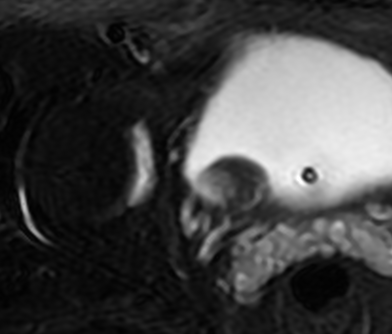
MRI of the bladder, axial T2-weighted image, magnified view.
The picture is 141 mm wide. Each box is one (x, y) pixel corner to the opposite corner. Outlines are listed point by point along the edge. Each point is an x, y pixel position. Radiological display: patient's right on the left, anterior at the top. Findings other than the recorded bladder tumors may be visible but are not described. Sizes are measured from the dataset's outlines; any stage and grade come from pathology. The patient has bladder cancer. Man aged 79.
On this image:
- Mass: box (199, 157) to (295, 221)
There is a mass, 38 x 22 mm on this image.
Pathology recorded a low-grade, muscle-invasive tumor (pT2).